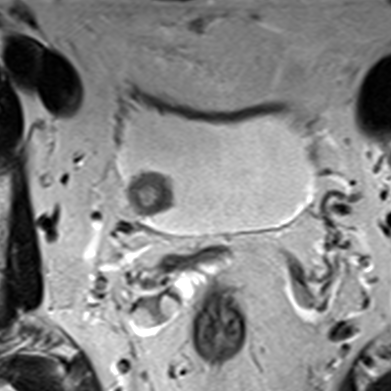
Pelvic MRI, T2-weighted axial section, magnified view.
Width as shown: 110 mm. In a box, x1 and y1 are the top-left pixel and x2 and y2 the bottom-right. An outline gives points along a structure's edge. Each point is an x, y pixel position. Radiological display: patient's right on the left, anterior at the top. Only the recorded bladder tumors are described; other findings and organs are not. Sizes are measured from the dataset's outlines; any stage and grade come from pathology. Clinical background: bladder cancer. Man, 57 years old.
A bladder mass to the patient's right of the midline measures 15 x 15 mm in this plane.
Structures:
- Bladder mass: outline 145,170 170,177 174,206 159,214 139,217 128,201 125,188 132,174
Pathology recorded a low-grade, non-muscle-invasive tumor (pTa).